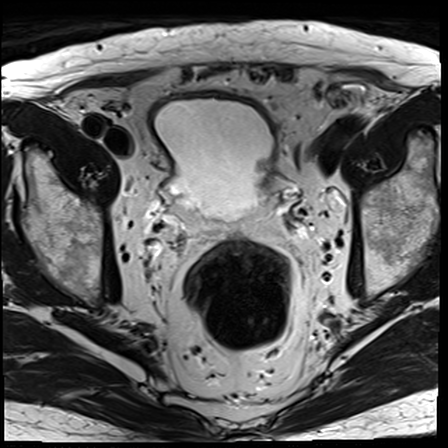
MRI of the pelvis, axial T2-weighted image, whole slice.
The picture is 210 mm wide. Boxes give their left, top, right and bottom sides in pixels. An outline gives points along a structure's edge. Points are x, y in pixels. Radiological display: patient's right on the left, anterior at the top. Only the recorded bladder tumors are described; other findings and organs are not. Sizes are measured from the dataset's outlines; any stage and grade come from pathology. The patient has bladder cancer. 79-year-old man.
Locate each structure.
The bladder tumor occupies box left=255, top=157, right=272, bottom=189.
A bladder tumor measures 17 x 9 mm in this plane. It is larger on other slices.